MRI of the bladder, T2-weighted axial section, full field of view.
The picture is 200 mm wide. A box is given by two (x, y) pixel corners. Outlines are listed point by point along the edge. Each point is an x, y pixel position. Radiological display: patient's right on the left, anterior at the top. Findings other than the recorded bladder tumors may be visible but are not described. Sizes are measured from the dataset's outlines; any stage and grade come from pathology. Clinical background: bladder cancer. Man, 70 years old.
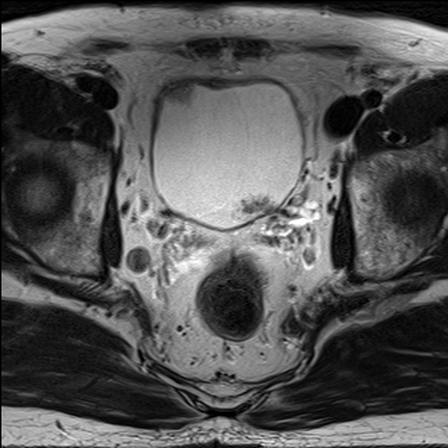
There are two recorded tumor areas on this image, sized in this plane. Area 1: 17 x 11 mm. Area 2: 16 x 9 mm on the patient's right.
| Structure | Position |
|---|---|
| tumor area 1 | box (241, 193)-(278, 213) |
| tumor area 2 | box (164, 84)-(196, 104) |
Pathology, the same for each: non-muscle-invasive, pTa, high grade.